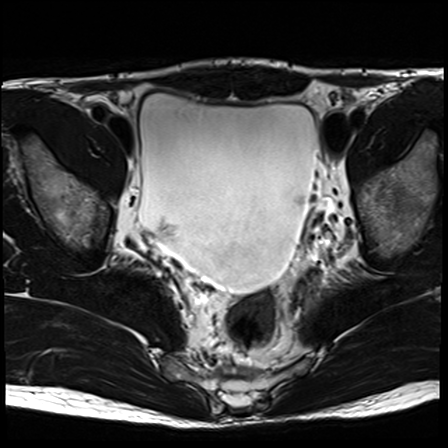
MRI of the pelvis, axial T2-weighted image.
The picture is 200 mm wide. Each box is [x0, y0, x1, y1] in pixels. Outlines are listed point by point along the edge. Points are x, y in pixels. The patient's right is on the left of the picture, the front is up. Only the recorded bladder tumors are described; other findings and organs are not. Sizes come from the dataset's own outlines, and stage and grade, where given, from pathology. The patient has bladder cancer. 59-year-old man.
There are two recorded tumor areas on this image, sized in this plane. Area 1: 13 x 10 mm to the patient's right of the midline, above its largest section. Area 2: 7 x 6 mm on the patient's left.
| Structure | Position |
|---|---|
| tumor area 1 | box [153, 216, 178, 241] |
| tumor area 2 | box [294, 193, 307, 203] |